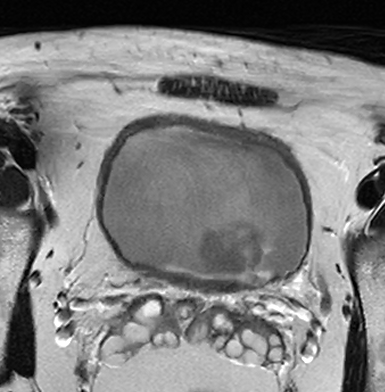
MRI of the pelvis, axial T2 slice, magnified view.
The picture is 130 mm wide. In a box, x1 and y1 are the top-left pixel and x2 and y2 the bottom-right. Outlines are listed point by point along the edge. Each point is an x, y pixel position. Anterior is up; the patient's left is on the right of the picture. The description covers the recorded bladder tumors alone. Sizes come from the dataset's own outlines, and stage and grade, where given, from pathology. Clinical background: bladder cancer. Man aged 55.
Findings: A tumor measures 24 x 21 mm in this plane.
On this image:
- Tumor: outline 236,220 259,230 262,256 257,266 242,273 206,274 196,257 199,239 207,228
Recorded pathology: non-muscle-invasive, Ta.